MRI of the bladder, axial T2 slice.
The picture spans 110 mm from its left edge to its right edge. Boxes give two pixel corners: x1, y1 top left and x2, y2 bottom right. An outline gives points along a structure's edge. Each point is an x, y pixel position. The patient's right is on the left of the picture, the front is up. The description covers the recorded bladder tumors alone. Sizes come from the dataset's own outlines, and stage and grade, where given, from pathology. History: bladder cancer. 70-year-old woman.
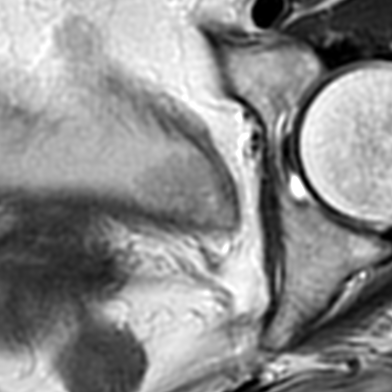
The mass is seen at box x1=132 y1=153 x2=221 y2=219.
There is a mass to the patient's left of the midline, 2.6 x 2.0 cm on this image.
Pathology result: pTa, non-invasive papillary carcinoma; high grade.